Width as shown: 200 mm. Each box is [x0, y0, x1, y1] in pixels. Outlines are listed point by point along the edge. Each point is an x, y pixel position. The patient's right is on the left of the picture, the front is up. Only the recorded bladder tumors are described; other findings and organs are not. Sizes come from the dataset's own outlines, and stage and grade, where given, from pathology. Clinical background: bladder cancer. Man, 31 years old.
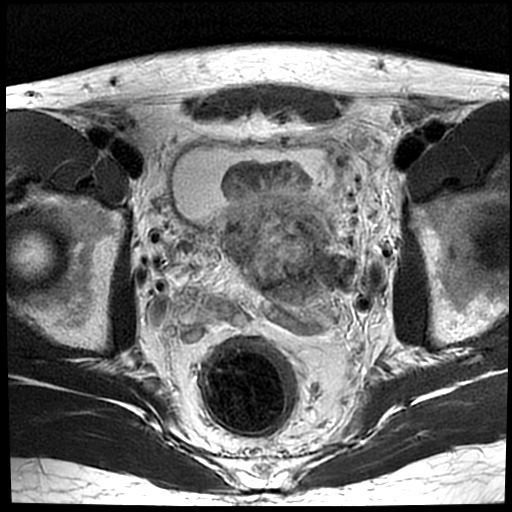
Bladder MRI, T2-weighted axial section, full field of view.
A mass measures 66 x 45 mm in this plane.
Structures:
- Mass: outline 256,159 282,159 308,171 308,190 344,255 342,285 335,295 302,305 281,301 256,284 216,233 212,218 228,209 222,171
Recorded pathology: muscle-invasive, T4.